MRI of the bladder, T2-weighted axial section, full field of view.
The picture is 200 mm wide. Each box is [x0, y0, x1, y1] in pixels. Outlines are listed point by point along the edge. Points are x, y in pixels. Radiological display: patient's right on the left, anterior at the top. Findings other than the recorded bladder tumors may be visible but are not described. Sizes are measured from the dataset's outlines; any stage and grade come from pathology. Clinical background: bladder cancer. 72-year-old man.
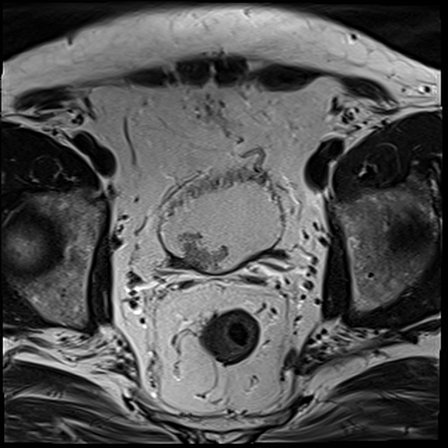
Findings: There is a bladder mass, 2.5 x 1.8 cm on this image.
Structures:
- Bladder mass: box [176, 232, 229, 272]
Pathology result: pTa, non-invasive papillary carcinoma; high grade.